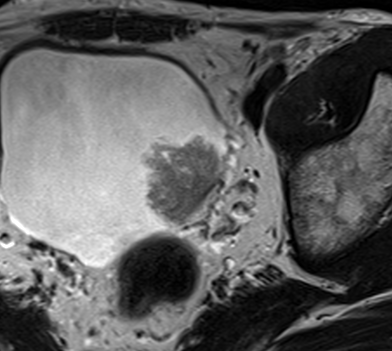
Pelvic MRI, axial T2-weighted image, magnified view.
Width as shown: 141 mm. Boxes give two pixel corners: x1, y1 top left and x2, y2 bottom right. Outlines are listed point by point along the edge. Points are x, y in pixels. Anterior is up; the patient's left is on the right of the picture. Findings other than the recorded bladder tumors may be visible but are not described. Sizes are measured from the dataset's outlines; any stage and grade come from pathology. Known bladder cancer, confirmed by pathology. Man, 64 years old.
Findings: A bladder mass is seen to the patient's left of the midline; it measures 35 x 30 mm on this slice.
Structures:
- Bladder mass: box x1=139 y1=132 x2=220 y2=223
Pathology recorded a low-grade, non-muscle-invasive tumor (pTa).